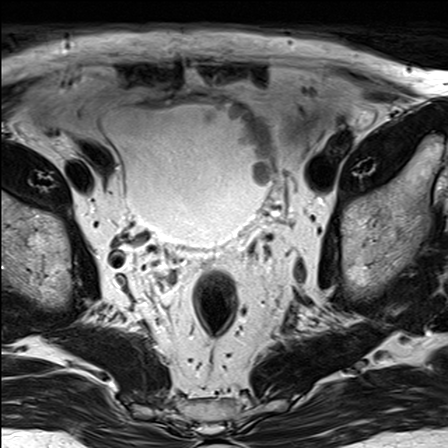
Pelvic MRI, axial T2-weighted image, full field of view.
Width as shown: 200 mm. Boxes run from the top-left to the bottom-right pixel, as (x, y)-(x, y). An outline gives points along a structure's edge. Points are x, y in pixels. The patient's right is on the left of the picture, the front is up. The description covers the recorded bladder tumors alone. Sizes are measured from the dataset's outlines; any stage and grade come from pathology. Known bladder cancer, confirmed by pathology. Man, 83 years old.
[{"name": "tumor area 1", "at": "outline (245, 112) (254, 114) (269, 137) (268, 158) (255, 158) (252, 146) (238, 144) (237, 142) (240, 129) (244, 125) (240, 119)"}, {"name": "tumor area 2", "at": "outline (262, 160) (273, 163) (275, 177) (272, 184) (269, 181) (263, 186) (256, 185) (251, 178) (251, 165)"}, {"name": "tumor area 3", "at": "box (227, 102)-(245, 119)"}, {"name": "tumor area 4", "at": "box (202, 108)-(215, 121)"}]
There are four recorded tumor areas on this image, sized in this plane. Area 1: 2.4 x 1.4 cm. Area 2: 1.3 x 1.3 cm on the patient's left, pTa low grade on pathology. Area 3: 9 x 8 mm, pTa low grade on pathology. Area 4: 7 x 6 mm, pTa low grade on pathology.